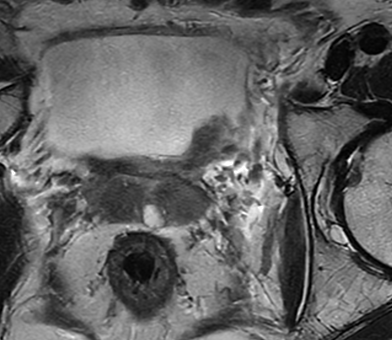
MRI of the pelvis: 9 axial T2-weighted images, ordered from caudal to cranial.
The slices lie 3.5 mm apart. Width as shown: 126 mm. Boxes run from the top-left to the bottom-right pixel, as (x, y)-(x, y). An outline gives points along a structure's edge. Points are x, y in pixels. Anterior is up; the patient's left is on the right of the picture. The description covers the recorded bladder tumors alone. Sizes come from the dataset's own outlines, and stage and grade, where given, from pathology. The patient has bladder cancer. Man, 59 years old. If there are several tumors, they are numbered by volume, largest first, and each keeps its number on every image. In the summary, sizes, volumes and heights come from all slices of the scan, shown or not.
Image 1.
The slice passes just below the recorded tumor.
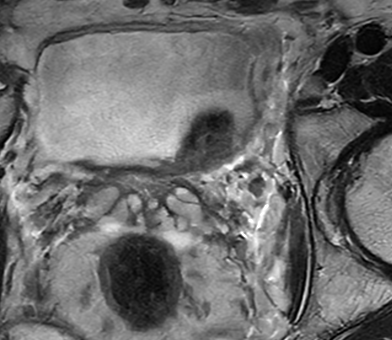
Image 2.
There is a bladder mass on the patient's left, 28 x 10 mm on this image. This slice lies below its largest section. Position: bladder mass box (154, 132)-(234, 172).
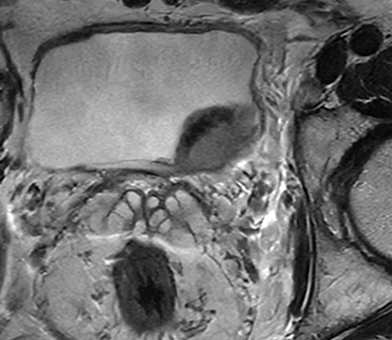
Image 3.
There is a bladder mass to the patient's left of the midline, 34 x 12 mm on this image. It is larger on other slices. Position: bladder mass outline (247, 103) (255, 105) (255, 135) (247, 146) (217, 170) (182, 174) (174, 169) (187, 161) (203, 139) (226, 124) (235, 111).
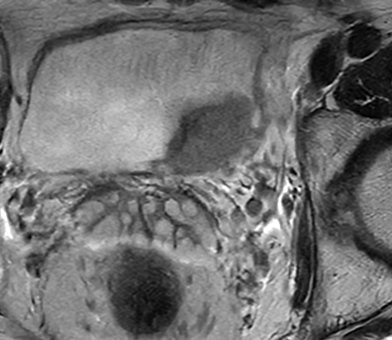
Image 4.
There is a bladder mass on the patient's left, 35 x 20 mm on this image. Position: bladder mass box (161, 95)-(251, 175).
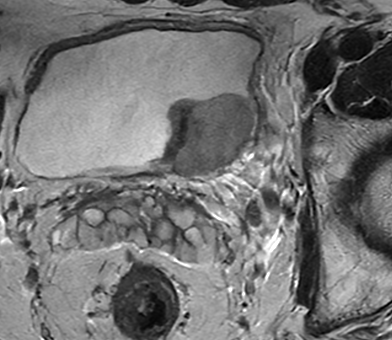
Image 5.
There is a bladder mass on the patient's left, 35 x 23 mm on this image. Position: bladder mass box (173, 93)-(255, 174).
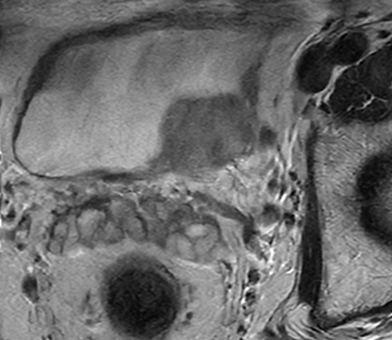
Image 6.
There is a bladder mass on the patient's left, 42 x 27 mm on this image. Position: bladder mass box (145, 92)-(255, 175).
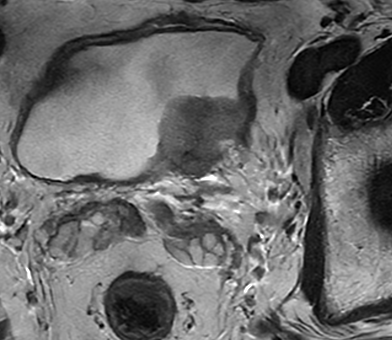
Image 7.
There is a bladder mass, 41 x 26 mm on this image. Position: bladder mass box (143, 95)-(246, 176).
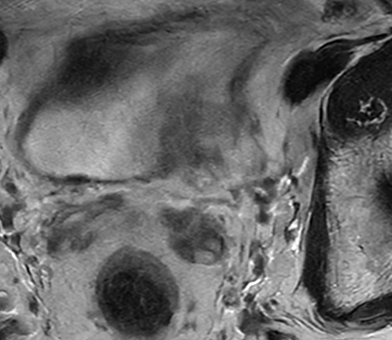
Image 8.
A bladder mass measures 39 x 21 mm in this plane. Position: bladder mass box (145, 95)-(246, 177).
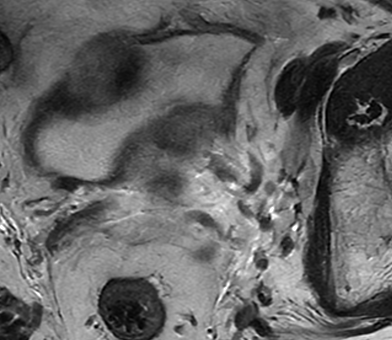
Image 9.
The slice passes just above the recorded tumor.
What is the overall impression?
A single bladder tumor is recorded. The tumor: 42 x 27 x 24 mm to the patient's left of the midline, about 11 mL; largest cross-section at or near image 6. Pathology recorded a high-grade, muscle-invasive tumor (pT3).